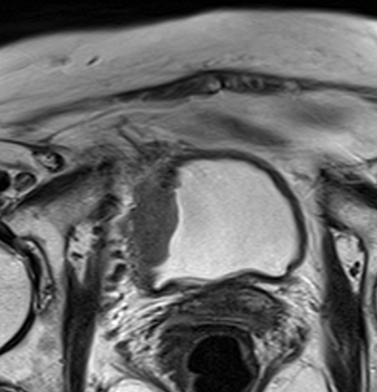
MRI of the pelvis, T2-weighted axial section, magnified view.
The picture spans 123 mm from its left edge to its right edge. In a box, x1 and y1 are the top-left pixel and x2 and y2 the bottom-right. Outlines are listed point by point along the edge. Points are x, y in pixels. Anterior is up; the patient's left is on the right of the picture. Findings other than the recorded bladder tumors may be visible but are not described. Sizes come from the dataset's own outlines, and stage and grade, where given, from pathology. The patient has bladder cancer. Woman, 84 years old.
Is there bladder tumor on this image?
A bladder mass to the patient's right of the midline measures 3.4 x 1.4 cm in this plane.
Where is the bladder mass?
Box x1=138 y1=169 x2=181 y2=267.
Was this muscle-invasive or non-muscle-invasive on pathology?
Pathology: muscle-invasive bladder cancer, pT3, high grade.